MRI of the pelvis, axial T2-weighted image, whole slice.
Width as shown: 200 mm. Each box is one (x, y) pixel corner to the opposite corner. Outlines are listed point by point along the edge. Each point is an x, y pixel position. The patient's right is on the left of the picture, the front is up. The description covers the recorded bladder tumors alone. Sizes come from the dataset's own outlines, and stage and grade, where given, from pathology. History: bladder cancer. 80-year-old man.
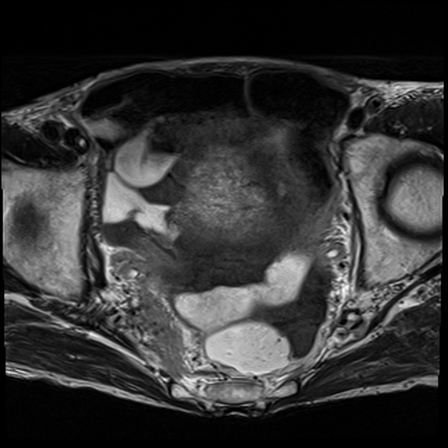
Findings: A mass is seen; it measures 112 x 40 mm on this slice. Its largest section is on another slice.
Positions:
- Mass: outline 342,185 343,212 332,233 317,244 227,254 188,279 167,284 132,287 111,273 118,249 161,235 171,205 221,213 262,200 277,205